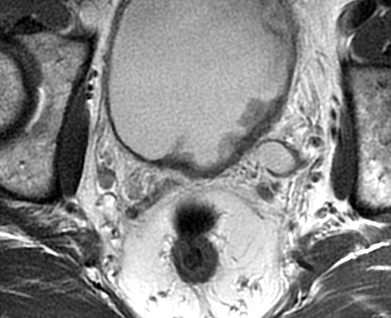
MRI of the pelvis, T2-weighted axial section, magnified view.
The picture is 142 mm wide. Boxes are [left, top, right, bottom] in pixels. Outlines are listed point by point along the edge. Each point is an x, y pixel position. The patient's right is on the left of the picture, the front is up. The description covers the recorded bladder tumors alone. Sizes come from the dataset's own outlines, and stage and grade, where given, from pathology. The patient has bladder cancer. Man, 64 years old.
Two tumor areas are recorded; sizes are in this plane. Area 1: 32 x 15 mm. Area 2: 17 x 9 mm on the patient's left.
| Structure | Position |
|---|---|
| tumor area 1 | outline 226,134 234,137 247,137 247,139 236,152 202,172 194,172 173,159 163,157 176,141 182,137 184,139 184,149 192,151 194,156 201,163 204,164 209,159 216,160 219,158 220,143 |
| tumor area 2 | outline 251,98 256,98 262,102 277,100 279,106 246,132 244,126 239,123 243,108 |
Pathology result: pT2, invading muscle; high grade.